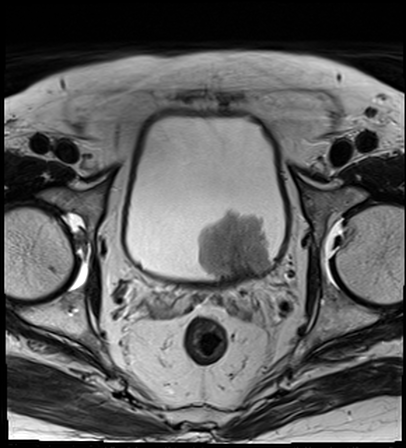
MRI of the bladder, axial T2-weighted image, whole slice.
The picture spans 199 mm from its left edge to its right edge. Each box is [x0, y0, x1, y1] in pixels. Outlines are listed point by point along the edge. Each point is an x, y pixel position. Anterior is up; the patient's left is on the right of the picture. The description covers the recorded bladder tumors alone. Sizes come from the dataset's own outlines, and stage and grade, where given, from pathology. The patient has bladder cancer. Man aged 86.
A mass is seen to the patient's left of the midline; it measures 40 x 37 mm on this slice.
The mass is seen at outline 228,209 262,217 269,241 266,258 270,265 265,272 237,273 223,279 206,272 199,265 199,230 220,220.
Pathology result: pT1, invading subepithelial connective tissue; high grade.